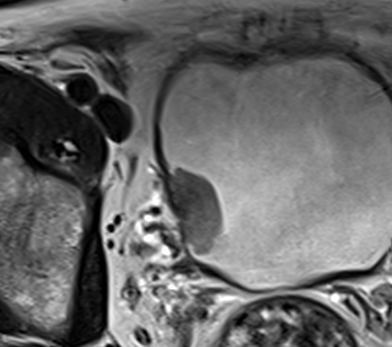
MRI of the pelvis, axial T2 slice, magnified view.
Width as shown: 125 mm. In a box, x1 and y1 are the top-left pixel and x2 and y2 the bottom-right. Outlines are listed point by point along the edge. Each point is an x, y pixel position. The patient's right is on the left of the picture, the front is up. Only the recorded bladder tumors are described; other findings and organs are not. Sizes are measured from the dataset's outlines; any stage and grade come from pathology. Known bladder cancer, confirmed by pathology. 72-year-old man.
A bladder tumor is seen on the patient's right; it measures 30 x 16 mm on this slice.
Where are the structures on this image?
The bladder tumor occupies box x1=168 y1=166 x2=224 y2=255.
Pathology: non-muscle-invasive bladder cancer, pT1, high grade.